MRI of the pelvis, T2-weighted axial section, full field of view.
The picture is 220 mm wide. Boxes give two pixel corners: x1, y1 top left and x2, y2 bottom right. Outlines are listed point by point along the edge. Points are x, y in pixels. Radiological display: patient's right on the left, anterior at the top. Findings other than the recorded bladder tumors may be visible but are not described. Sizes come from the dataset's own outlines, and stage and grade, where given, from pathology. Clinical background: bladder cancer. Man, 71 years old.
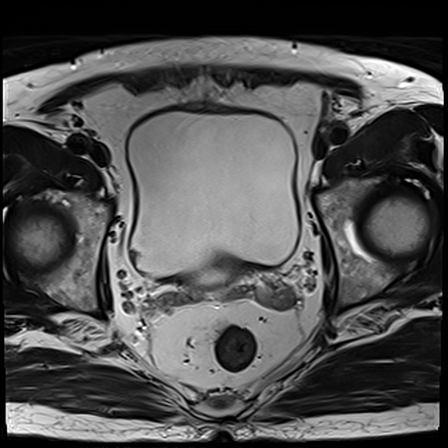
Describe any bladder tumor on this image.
A bladder mass is seen to the patient's right of the midline; it measures 9 x 7 mm on this slice.
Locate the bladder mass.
Box x1=130 y1=248 x2=140 y2=264.
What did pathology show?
On pathology this was non-muscle-invasive (Ta, non-invasive papillary carcinoma) and high grade.